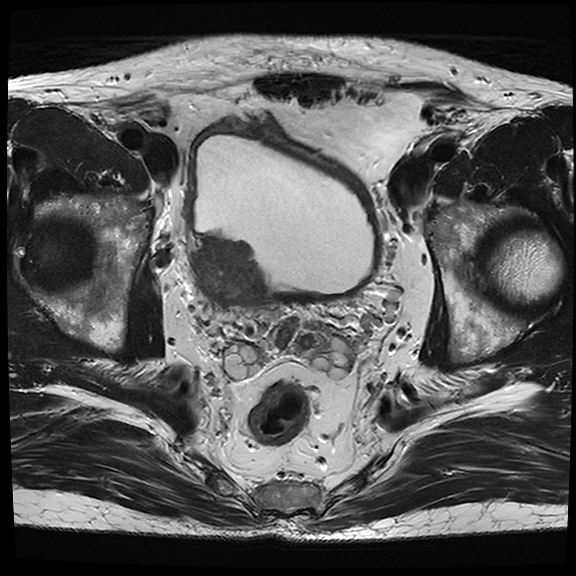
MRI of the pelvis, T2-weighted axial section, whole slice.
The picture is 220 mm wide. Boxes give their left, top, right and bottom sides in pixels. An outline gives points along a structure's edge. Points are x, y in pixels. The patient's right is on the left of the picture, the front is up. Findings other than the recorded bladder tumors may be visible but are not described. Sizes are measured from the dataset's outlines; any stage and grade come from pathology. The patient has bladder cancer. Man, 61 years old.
A bladder mass on the patient's right measures 38 x 25 mm in this plane.
[{"name": "bladder mass", "at": "box left=191, top=228, right=269, bottom=306"}]
Pathology: muscle-invasive bladder cancer, pT3, high grade.